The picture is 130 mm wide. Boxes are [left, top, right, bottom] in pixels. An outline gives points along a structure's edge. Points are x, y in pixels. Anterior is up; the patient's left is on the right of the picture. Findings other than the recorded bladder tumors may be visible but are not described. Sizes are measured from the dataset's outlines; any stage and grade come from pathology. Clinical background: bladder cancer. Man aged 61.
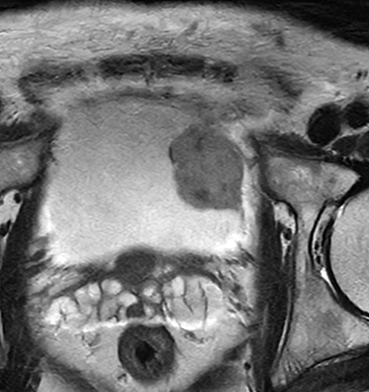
Pelvic MRI, axial T2-weighted image, close-up.
A bladder tumor on the patient's left measures 3.5 x 2.6 cm in this plane.
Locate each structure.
Bladder tumor: outline 193,123 227,137 243,157 238,209 208,211 179,194 169,148.
Pathology: muscle-invasive bladder cancer, pT3, high grade.